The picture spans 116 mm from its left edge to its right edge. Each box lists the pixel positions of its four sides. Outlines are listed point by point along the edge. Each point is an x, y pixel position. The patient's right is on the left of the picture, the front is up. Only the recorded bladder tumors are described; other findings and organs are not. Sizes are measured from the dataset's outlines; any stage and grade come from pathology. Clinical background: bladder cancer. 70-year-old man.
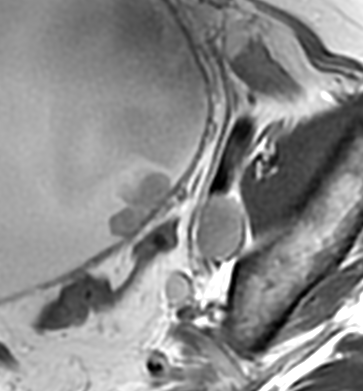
MRI of the pelvis, T2-weighted axial section, magnified view.
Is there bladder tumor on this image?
A mass to the patient's left of the midline measures 26 x 15 mm in this plane.
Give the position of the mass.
Outline (157, 171) (162, 171) (171, 179) (171, 186) (144, 219) (144, 226) (138, 228) (131, 237) (126, 237) (118, 230) (113, 232) (109, 219) (126, 206) (118, 186) (135, 191) (142, 179).
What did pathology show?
Pathology result: pT1, invading subepithelial connective tissue; high grade.